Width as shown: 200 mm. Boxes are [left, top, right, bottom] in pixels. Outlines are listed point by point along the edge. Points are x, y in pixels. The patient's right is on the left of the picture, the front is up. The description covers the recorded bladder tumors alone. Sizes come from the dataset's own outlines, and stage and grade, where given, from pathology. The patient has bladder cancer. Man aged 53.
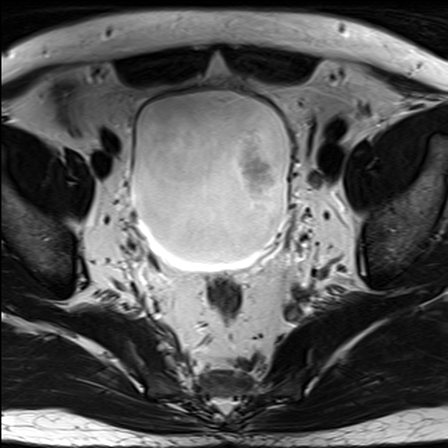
MRI of the pelvis, T2-weighted axial section, full field of view.
Findings: A bladder mass is seen; it measures 37 x 18 mm on this slice. It is larger on other slices.
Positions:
- Bladder mass: outline 245,130 256,132 259,137 258,143 263,146 269,163 276,172 263,210 256,209 254,202 242,193 235,167 237,158 244,150